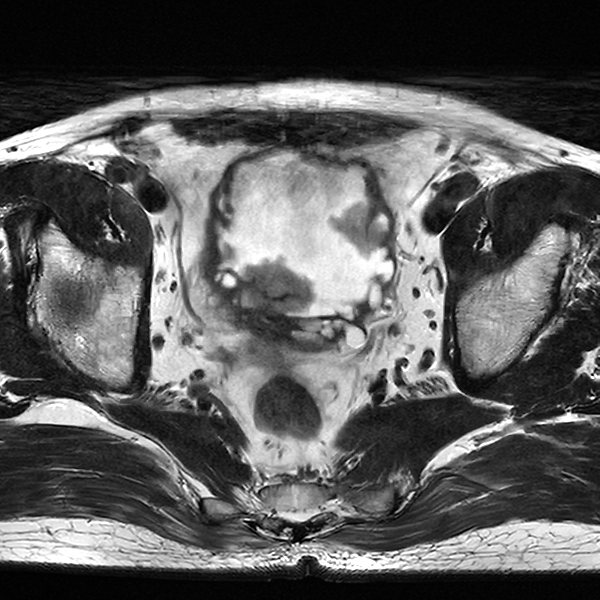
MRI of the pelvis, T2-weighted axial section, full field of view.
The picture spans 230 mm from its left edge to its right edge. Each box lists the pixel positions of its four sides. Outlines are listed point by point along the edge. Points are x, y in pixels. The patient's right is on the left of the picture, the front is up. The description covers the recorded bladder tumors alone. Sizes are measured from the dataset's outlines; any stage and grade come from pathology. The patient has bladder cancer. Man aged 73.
Tumor area 1 is seen at outline (272, 255) (283, 256) (294, 273) (307, 276) (317, 285) (317, 295) (309, 307) (292, 312) (261, 310) (242, 302) (244, 268).
Tumor area 2 is seen at outline (354, 199) (364, 201) (372, 211) (372, 218) (387, 228) (384, 242) (372, 249) (368, 259) (361, 258) (349, 241) (332, 230) (328, 223) (329, 215) (338, 213).
Two tumor areas are recorded; sizes are in this plane. Area 1: 30 x 23 mm. Area 2: 24 x 22 mm to the patient's left of the midline.
Each is recorded as non-muscle-invasive (pTa), high grade.